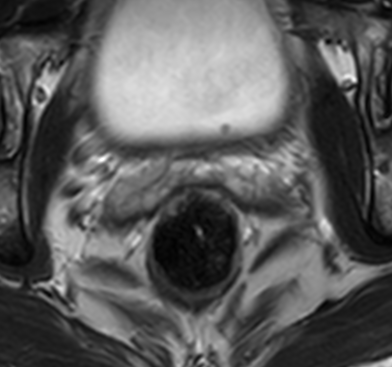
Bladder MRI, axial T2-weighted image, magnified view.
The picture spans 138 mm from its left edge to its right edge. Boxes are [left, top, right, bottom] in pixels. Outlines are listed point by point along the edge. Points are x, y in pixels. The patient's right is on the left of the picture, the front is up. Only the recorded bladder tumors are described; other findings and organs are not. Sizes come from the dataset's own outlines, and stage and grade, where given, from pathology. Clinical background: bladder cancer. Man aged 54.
Findings: A mass measures 7 x 6 mm in this plane. This slice lies below its largest section.
Positions:
- Mass: box [215, 125, 230, 139]